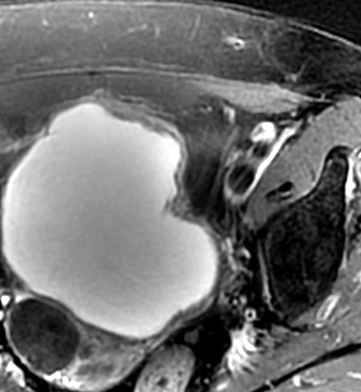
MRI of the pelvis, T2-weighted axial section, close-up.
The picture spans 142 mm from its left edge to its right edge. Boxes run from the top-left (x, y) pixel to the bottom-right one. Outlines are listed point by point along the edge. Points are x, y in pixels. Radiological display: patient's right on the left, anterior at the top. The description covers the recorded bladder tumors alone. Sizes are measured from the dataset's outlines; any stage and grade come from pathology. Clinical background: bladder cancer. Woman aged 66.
There is a bladder mass mainly on the patient's left, 63 x 22 mm on this image.
[{"name": "bladder mass", "at": "outline 93,93 113,95 131,104 154,108 154,117 158,120 181,133 186,145 186,165 181,172 181,197 190,219 172,208 176,190 174,167 183,160 174,136 152,131 133,118 109,115 97,104"}]
Pathology result: pT2, invading muscle; high grade.